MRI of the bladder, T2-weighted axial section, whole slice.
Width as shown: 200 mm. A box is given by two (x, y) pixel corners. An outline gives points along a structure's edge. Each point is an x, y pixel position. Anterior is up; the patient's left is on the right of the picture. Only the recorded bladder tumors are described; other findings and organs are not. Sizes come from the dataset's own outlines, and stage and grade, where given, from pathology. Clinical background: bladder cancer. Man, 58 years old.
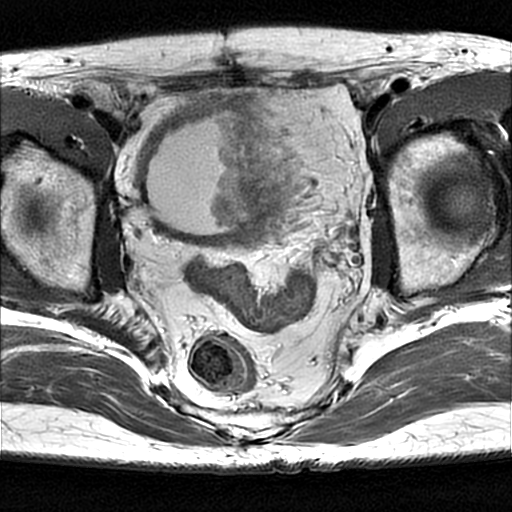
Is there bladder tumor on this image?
There is a mass, 46 x 31 mm on this image.
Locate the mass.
Box (212, 113)-(282, 227).
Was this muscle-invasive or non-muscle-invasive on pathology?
Recorded pathology: muscle-invasive, T2.